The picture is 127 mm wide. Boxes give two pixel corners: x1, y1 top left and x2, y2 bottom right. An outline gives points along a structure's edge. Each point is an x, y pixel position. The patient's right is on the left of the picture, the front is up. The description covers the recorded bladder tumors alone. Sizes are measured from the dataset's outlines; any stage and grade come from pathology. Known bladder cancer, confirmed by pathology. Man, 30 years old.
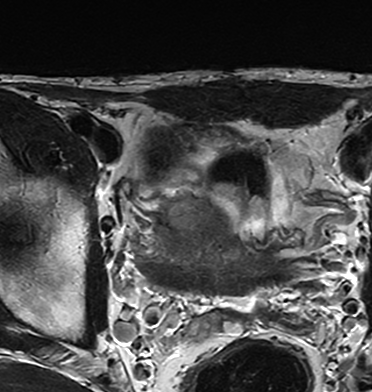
MRI of the pelvis, axial T2 slice, magnified view.
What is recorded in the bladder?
There is a bladder tumor on the patient's right, 26 x 24 mm on this image.
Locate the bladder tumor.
Box x1=154 y1=190 x2=226 y2=260.
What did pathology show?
Pathology: muscle-invasive bladder cancer, pT3, high grade.